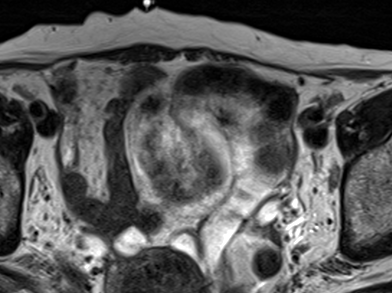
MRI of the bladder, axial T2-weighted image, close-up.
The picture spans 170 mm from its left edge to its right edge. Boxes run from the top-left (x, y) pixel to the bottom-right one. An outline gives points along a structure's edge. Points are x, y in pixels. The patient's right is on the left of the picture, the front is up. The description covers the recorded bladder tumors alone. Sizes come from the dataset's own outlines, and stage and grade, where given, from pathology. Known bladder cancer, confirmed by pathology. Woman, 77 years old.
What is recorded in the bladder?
A tumor is seen; it measures 28 x 21 mm on this slice. This slice lies above its largest section.
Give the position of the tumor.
Box (148, 161) to (211, 208).